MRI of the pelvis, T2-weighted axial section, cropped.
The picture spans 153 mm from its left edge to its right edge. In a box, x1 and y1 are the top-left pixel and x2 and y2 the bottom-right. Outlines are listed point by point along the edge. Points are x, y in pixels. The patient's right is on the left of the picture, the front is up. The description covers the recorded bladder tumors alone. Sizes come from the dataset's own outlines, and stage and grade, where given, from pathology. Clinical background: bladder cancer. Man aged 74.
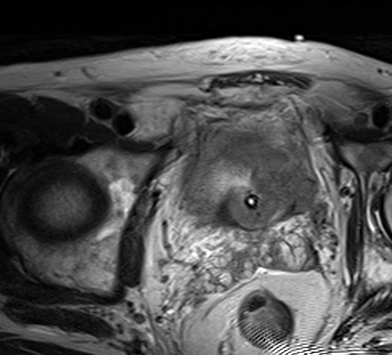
Findings: There is a tumor to the patient's left of the midline, 3.0 x 2.1 cm on this image.
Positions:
- Tumor: box x1=248 y1=157 x2=319 y2=212
Recorded pathology: muscle-invasive, T4.